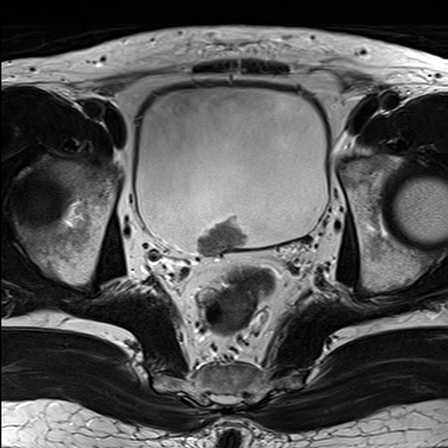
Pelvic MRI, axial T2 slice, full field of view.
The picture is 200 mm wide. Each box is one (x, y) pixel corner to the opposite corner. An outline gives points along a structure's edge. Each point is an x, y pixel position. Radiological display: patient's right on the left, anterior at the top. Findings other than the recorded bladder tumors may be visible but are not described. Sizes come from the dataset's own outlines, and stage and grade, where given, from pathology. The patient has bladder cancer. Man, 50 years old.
Findings: A bladder tumor measures 24 x 15 mm in this plane.
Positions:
- Bladder tumor: box (196, 216) to (247, 254)
Recorded pathology: non-muscle-invasive, Ta.